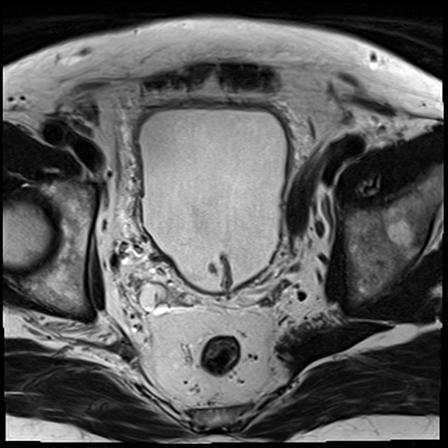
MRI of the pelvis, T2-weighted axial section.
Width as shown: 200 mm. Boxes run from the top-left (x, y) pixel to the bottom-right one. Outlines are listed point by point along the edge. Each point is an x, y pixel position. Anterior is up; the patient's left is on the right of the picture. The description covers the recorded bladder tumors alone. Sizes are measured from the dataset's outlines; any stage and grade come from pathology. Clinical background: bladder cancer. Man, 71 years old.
Two tumor areas are recorded; sizes are in this plane. Area 1: 1.8 x 0.8 cm, above its largest section. Area 2: 8 x 5 mm.
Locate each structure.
Tumor area 1 is seen at box (218, 251) to (233, 290).
Tumor area 2 lies at box (207, 262) to (219, 276).